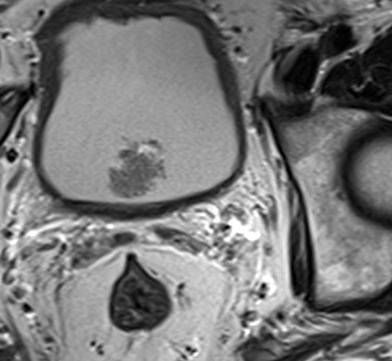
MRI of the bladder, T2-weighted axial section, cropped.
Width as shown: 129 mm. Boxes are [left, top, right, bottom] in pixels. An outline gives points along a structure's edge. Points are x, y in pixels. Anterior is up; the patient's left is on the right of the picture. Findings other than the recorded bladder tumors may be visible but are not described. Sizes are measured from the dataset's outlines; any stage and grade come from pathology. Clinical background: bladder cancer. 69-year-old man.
Findings: A mass is seen; it measures 25 x 20 mm on this slice.
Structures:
- Mass: outline 123,134 132,142 157,138 167,148 163,157 163,180 159,180 151,192 134,199 126,199 109,190 107,169 119,167 123,163 123,159 119,157 128,146
Pathology recorded a low-grade, non-muscle-invasive tumor (pTa).